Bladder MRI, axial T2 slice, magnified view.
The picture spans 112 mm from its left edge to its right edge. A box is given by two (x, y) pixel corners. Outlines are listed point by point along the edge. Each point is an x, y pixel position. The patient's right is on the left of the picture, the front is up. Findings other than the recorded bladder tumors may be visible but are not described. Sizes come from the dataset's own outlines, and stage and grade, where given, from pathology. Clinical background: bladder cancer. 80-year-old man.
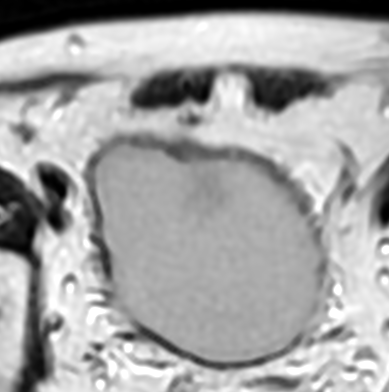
A mass is seen; it measures 18 x 14 mm on this slice. Its largest section is on another slice.
The mass lies at outline (202, 170) (221, 170) (228, 175) (231, 182) (231, 189) (219, 202) (216, 214) (204, 221) (199, 211) (179, 211) (197, 192) (197, 175).